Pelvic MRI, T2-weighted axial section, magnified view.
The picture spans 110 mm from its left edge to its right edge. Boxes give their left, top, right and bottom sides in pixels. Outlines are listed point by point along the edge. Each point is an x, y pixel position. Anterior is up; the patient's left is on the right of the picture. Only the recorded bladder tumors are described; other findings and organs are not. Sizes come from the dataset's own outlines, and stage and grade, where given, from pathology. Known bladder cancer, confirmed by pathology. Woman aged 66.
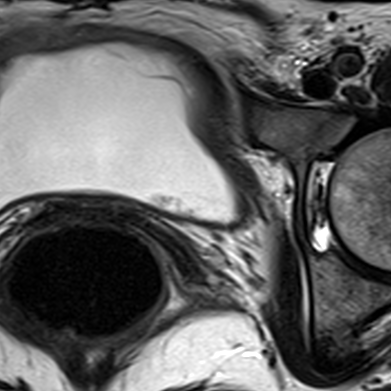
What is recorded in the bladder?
A bladder tumor is seen to the patient's left of the midline; it measures 1.6 x 0.6 cm on this slice.
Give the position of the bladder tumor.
Box left=143, top=192, right=195, bottom=217.
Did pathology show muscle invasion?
Pathology recorded a low-grade, non-muscle-invasive tumor (pTa).